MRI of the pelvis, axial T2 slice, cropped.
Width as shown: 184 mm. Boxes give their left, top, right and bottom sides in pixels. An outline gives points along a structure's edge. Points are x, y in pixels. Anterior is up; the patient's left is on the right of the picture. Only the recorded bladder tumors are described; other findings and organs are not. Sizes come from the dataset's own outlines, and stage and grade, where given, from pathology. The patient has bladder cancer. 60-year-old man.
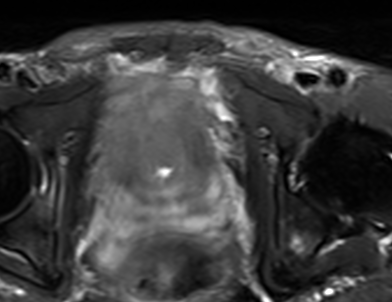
A mass measures 6.0 x 5.9 cm in this plane.
The mass occupies outline (154, 73) (175, 73) (203, 89) (212, 105) (212, 147) (198, 164) (147, 173) (129, 187) (98, 154) (98, 103) (105, 84) (126, 87).
Pathology: muscle-invasive bladder cancer, pT4, high grade.